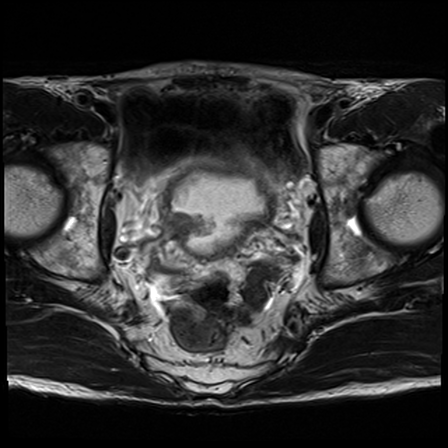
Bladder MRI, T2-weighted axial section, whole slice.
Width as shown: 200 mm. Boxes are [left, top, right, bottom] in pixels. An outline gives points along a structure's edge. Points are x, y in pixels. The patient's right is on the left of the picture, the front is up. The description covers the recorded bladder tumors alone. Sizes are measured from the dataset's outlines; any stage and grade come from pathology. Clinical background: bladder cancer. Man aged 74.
A mass measures 2.1 x 1.6 cm in this plane.
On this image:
- Mass: outline 181,210 186,214 214,214 216,227 212,235 207,238 188,238 186,242 182,242 172,227 172,216
Pathology recorded a high-grade, muscle-invasive tumor (pT2).